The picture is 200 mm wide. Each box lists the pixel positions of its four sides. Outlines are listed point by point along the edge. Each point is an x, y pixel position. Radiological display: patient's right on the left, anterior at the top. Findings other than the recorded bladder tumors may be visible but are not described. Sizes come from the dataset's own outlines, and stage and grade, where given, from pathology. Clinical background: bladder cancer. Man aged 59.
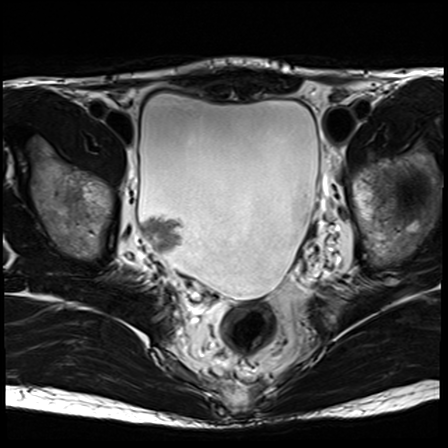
MRI of the pelvis, axial T2-weighted image, whole slice.
Findings: A mass is seen to the patient's right of the midline; it measures 2.0 x 1.8 cm on this slice.
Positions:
- Mass: outline (164, 213) (167, 219) (179, 219) (184, 226) (178, 228) (182, 237) (177, 247) (167, 252) (158, 252) (143, 234) (140, 224) (151, 216) (157, 220)
On pathology this was non-muscle-invasive (T1, invading subepithelial connective tissue) and low grade.